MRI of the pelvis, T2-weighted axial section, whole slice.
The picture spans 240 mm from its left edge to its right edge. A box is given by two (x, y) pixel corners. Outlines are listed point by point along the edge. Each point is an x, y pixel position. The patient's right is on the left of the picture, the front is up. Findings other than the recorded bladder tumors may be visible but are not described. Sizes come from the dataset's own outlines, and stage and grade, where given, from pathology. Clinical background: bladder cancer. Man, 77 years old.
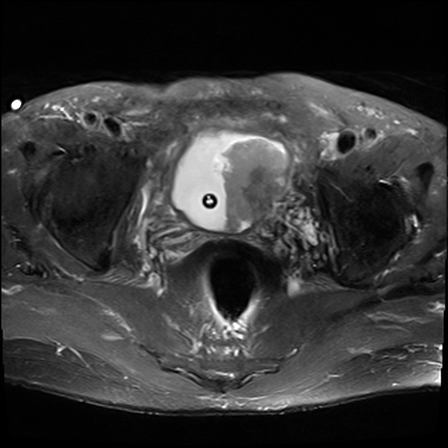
Findings: There is a tumor on the patient's left, 52 x 40 mm on this image.
Positions:
- Tumor: outline (254, 139) (268, 142) (287, 154) (284, 177) (273, 209) (255, 223) (247, 223) (231, 230) (223, 221) (223, 219) (226, 221) (226, 161) (221, 153) (230, 146)
Recorded pathology: muscle-invasive, T4.